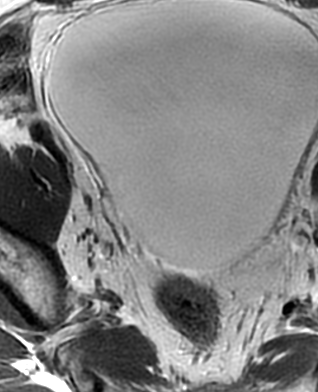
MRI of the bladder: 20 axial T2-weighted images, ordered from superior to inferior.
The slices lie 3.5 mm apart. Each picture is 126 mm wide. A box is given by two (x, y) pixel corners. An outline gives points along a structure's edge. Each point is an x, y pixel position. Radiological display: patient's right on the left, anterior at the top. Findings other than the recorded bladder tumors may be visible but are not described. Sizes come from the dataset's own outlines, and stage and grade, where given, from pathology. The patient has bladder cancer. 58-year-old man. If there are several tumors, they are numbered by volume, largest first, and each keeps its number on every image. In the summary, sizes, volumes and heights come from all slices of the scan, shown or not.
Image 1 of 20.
This image lies above the recorded tumor.
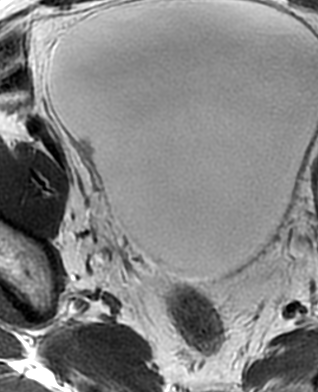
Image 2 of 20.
A bladder mass to the patient's right of the midline measures 8 x 5 mm in this plane. It is larger on other slices. Position: bladder mass box (79, 139)-(91, 156).
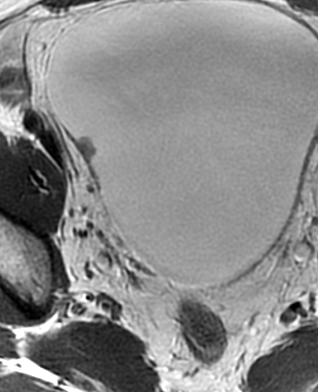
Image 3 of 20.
There is a bladder mass on the patient's right, 10 x 7 mm on this image. This slice lies above its largest section. Position: bladder mass box (76, 137)-(96, 160).
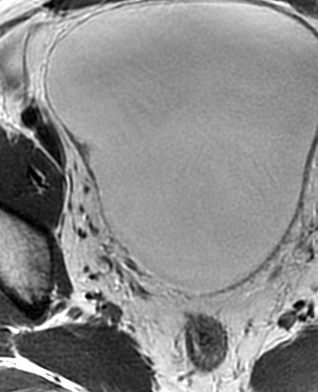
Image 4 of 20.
A bladder mass to the patient's right of the midline measures 10 x 4 mm in this plane. This slice lies above its largest section. Position: bladder mass outline (75, 139) (77, 139) (86, 145) (90, 155) (90, 158) (87, 161) (85, 160) (78, 145) (75, 142).
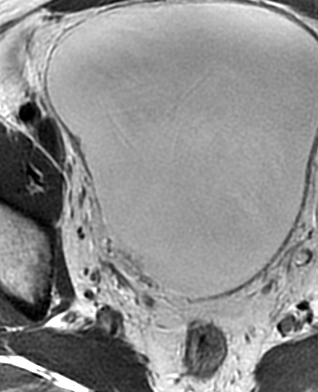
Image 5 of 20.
The slice passes between two recorded tumor areas.
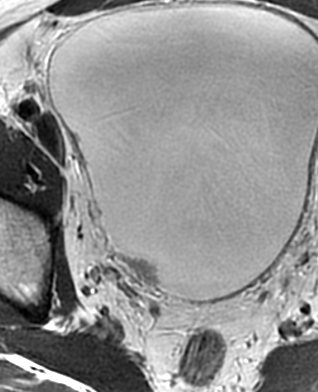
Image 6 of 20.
A bladder mass is seen to the patient's right of the midline; it measures 21 x 7 mm on this slice. Its largest section is on another slice. Position: bladder mass outline (117, 254) (134, 256) (155, 266) (160, 274) (160, 284) (151, 285) (148, 282) (129, 262) (118, 258).
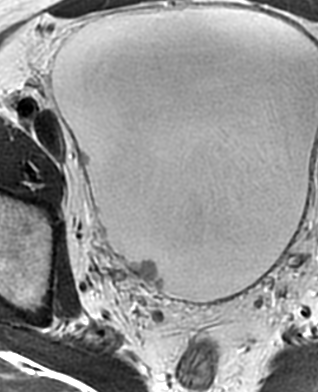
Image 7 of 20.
Two tumor areas are recorded; sizes are in this plane. Tumor (larger area) at box (125, 260)-(163, 290): 19 x 9 mm to the patient's right of the midline, above its largest section. Tumor (smaller area) at box (82, 151)-(89, 163): 5 x 4 mm on the patient's right.
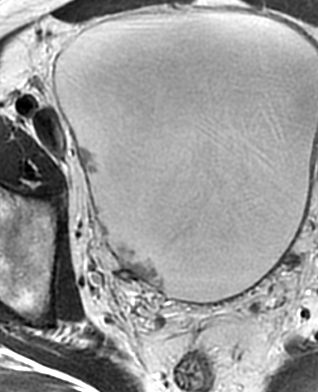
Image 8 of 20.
There are two recorded tumor areas on this image, sized in this plane. Tumor (larger area) at outline (117, 245) (126, 246) (138, 258) (152, 261) (161, 275) (163, 288) (155, 288) (136, 271) (128, 268) (123, 256) (116, 249): 26 x 9 mm on the patient's right, larger on other slices. Tumor (smaller area) at box (79, 148)-(96, 173): 12 x 6 mm to the patient's right of the midline.
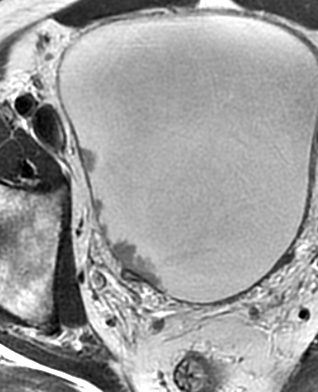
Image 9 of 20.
Four tumor areas are recorded; sizes are in this plane. Tumor (largest area) at outline (113, 241) (128, 241) (134, 245) (139, 255) (154, 269) (158, 281) (164, 288) (163, 292) (160, 292) (141, 278) (123, 269) (121, 261) (111, 251) (111, 243): 29 x 11 mm on the patient's right. Tumor (smaller area) at box (82, 148)-(96, 170): 10 x 6 mm on the patient's right. Tumor (smaller area) at box (92, 197)-(102, 212): 6 x 4 mm to the patient's right of the midline. Tumor (smaller area) at box (102, 226)-(106, 234): 4 x 2 mm to the patient's right of the midline.
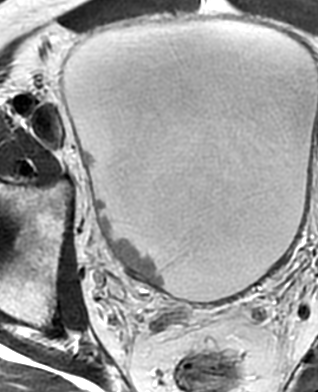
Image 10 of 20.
There are three recorded tumor areas on this image, sized in this plane. Tumor (largest area) at outline (104, 216) (106, 216) (111, 223) (112, 236) (115, 239) (130, 241) (142, 255) (147, 249) (152, 255) (157, 267) (155, 272) (161, 274) (162, 284) (157, 285) (144, 281) (119, 261) (106, 234) (100, 227): 36 x 12 mm on the patient's right. Tumor (smaller area) at box (84, 151)-(93, 167): 7 x 4 mm on the patient's right. Tumor (smaller area) at box (97, 198)-(108, 209): 6 x 5 mm on the patient's right.
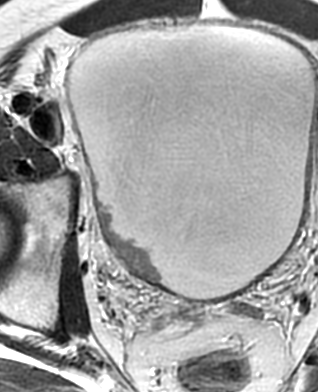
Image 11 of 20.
A bladder mass to the patient's right of the midline measures 41 x 11 mm in this plane. Position: bladder mass outline (98, 201) (111, 208) (111, 225) (130, 241) (145, 249) (160, 276) (158, 282) (137, 279) (128, 272) (104, 232) (97, 209).
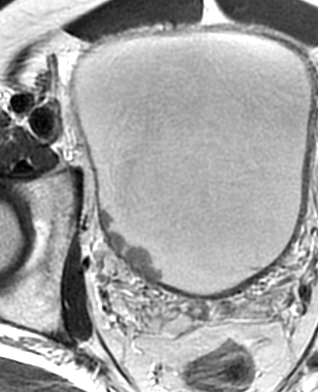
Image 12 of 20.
A bladder mass to the patient's right of the midline measures 37 x 10 mm in this plane. Position: bladder mass outline (104, 208) (111, 213) (113, 227) (126, 245) (142, 247) (147, 251) (148, 260) (157, 268) (161, 275) (160, 281) (145, 278) (130, 267) (117, 253) (99, 222) (99, 213).
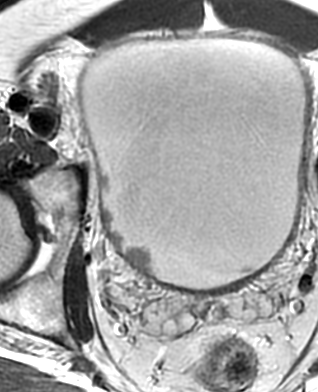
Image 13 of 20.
There are two recorded tumor areas on this image, sized in this plane. Tumor (larger area) at outline (100, 207) (109, 212) (109, 226) (118, 233) (124, 245) (142, 246) (147, 251) (158, 274) (155, 280) (145, 279) (137, 274) (112, 247) (102, 223): 37 x 11 mm to the patient's right of the midline. Tumor (smaller area) at box (103, 175)-(109, 188): 6 x 3 mm to the patient's right of the midline.
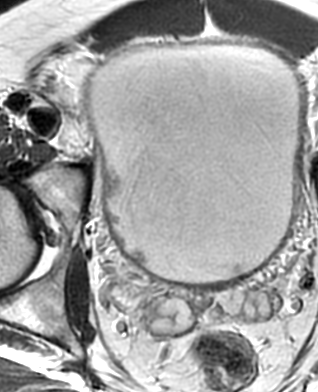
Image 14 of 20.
A bladder mass on the patient's right measures 41 x 10 mm in this plane. Position: bladder mass outline (109, 168) (113, 169) (119, 180) (119, 188) (109, 197) (110, 209) (119, 216) (118, 222) (113, 227) (123, 238) (128, 251) (134, 248) (143, 251) (145, 256) (142, 263) (134, 263) (121, 252) (110, 228) (104, 208) (104, 188).
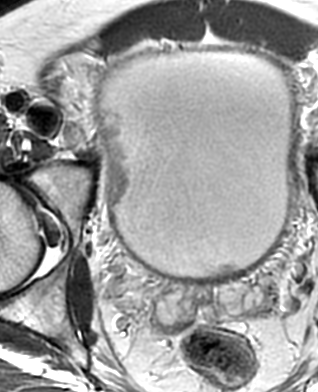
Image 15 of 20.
A bladder mass to the patient's right of the midline measures 39 x 9 mm in this plane. Position: bladder mass box (104, 109)-(127, 207).
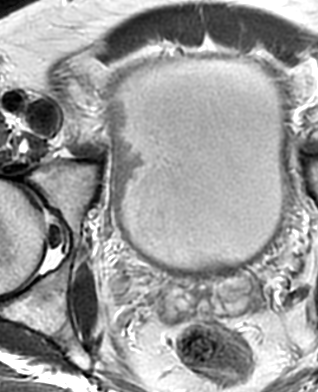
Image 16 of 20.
There is a bladder mass to the patient's right of the midline, 45 x 14 mm on this image. Position: bladder mass box (109, 100)-(142, 212).
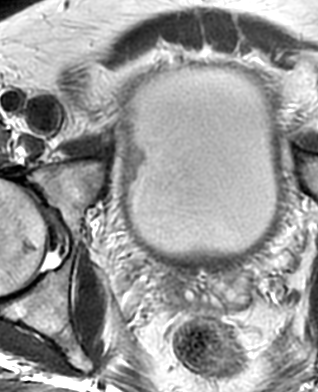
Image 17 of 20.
A bladder mass is seen on the patient's right; it measures 28 x 9 mm on this slice. It is larger on other slices. Position: bladder mass box (123, 126)-(143, 196).
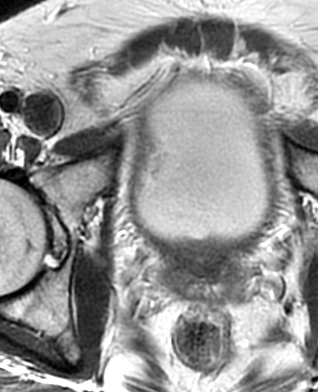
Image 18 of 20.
A bladder mass is seen on the patient's right; it measures 25 x 8 mm on this slice. It is larger on other slices. Position: bladder mass box (132, 129)-(157, 190).
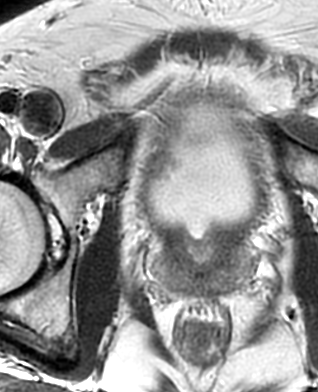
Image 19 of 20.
A bladder mass measures 18 x 12 mm in this plane. This slice lies below its largest section. Position: bladder mass box (145, 149)-(184, 180).
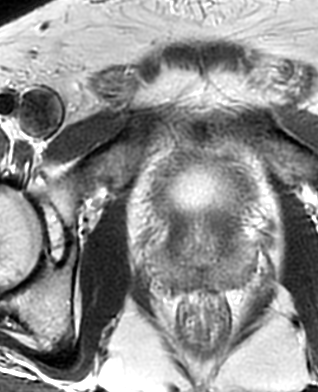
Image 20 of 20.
The slice passes just below the recorded tumor.
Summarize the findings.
- A single bladder tumor is recorded.
- The tumor: 45 x 14 x 60 mm on the patient's right, about 10 mL; largest cross-section at or near image 16.
- On pathology this was non-muscle-invasive (Ta, non-invasive papillary carcinoma) and high grade.